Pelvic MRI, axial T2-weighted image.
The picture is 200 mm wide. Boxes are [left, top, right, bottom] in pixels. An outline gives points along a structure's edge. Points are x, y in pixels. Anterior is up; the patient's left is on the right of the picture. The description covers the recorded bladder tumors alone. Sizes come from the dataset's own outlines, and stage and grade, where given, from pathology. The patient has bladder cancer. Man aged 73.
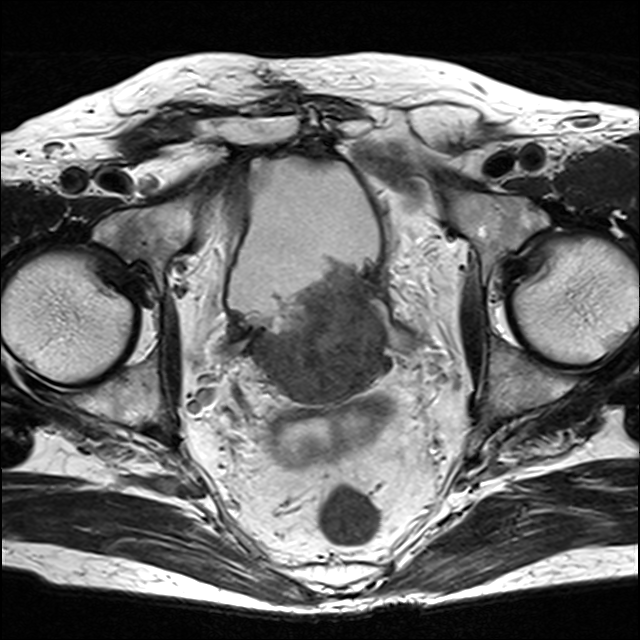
A bladder tumor is seen; it measures 48 x 42 mm on this slice.
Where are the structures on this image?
Bladder tumor: outline 328,256 360,265 380,325 382,357 378,373 341,399 311,404 289,398 269,382 252,360 246,337 264,321 279,329 295,329 295,294 325,270.
Recorded pathology: muscle-invasive, T3.